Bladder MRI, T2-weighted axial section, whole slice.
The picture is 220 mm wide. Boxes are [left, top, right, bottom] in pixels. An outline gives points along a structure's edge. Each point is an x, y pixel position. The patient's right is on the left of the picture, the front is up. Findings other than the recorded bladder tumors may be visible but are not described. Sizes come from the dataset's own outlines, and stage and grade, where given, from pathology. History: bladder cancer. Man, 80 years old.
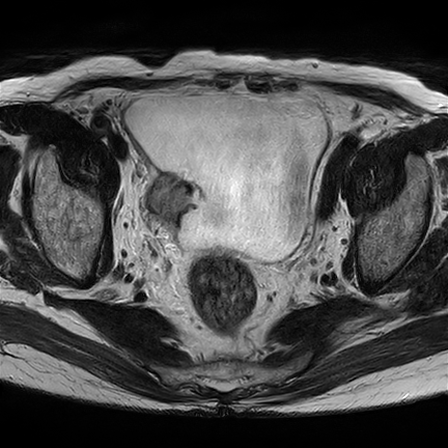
[{"name": "bladder mass", "at": "outline 164,170 186,176 195,192 195,203 181,218 179,225 181,232 171,237 161,229 143,205 150,186 159,173"}]
A bladder mass is seen on the patient's right; it measures 34 x 26 mm on this slice.
Pathology: muscle-invasive bladder cancer, pT3, high grade.